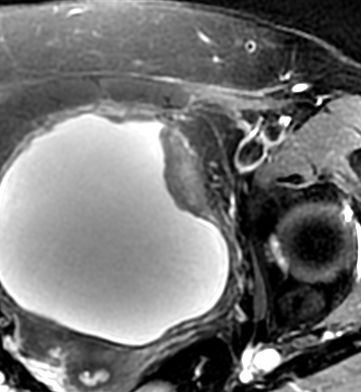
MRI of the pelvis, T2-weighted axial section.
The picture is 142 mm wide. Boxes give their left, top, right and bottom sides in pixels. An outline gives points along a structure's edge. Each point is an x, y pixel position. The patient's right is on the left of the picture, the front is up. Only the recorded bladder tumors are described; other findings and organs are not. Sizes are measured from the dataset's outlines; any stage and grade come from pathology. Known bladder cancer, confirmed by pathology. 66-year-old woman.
A mass on the patient's left measures 48 x 20 mm in this plane.
Mass: outline (156, 126) (170, 126) (179, 131) (190, 149) (202, 156) (202, 194) (219, 227) (199, 222) (174, 202) (163, 181) (165, 154).
Pathology result: pT2, invading muscle; high grade.